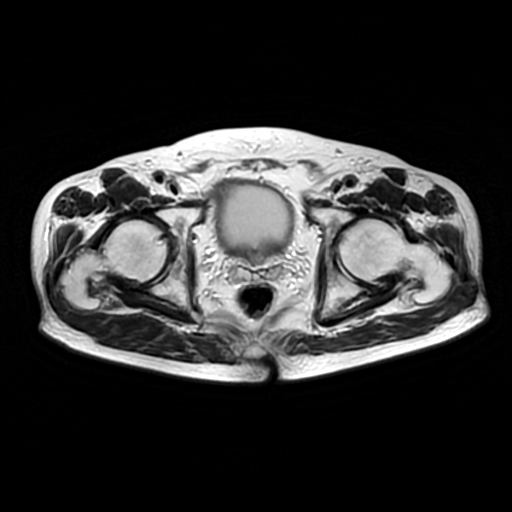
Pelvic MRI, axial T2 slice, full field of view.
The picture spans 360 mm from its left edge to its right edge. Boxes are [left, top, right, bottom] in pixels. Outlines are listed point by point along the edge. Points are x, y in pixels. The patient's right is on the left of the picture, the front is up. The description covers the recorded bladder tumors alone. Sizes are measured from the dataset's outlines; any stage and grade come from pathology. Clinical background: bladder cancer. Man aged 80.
There is a bladder tumor on the patient's right, 13 x 13 mm on this image. Its largest section is on another slice.
Bladder tumor: box [222, 182, 236, 197].